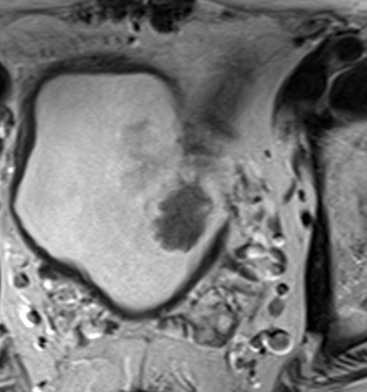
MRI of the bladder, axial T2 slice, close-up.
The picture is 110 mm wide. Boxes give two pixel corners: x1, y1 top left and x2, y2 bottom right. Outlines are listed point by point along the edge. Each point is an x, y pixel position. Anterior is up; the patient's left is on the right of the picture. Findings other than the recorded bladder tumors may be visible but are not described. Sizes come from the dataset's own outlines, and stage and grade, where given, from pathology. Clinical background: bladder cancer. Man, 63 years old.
A bladder tumor measures 2.5 x 1.6 cm in this plane.
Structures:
- Bladder tumor: box x1=150 y1=171 x2=212 y2=254
Pathology recorded a high-grade, non-muscle-invasive tumor (pT1).